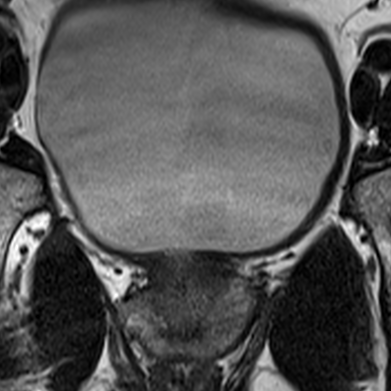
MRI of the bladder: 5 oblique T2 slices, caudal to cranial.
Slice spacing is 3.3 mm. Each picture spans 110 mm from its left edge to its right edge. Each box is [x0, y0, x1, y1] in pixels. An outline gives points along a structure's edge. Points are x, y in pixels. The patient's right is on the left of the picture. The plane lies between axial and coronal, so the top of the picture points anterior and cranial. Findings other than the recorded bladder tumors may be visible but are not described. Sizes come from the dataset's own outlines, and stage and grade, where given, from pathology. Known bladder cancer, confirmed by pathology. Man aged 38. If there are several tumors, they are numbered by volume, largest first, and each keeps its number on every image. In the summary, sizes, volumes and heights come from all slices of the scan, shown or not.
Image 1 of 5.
This image lies beyond the recorded tumor.
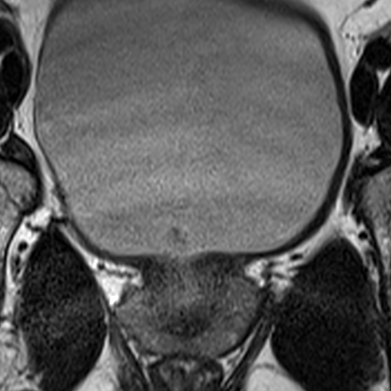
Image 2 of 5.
A mass is seen; it measures 6 x 6 mm on this slice. Its largest section is on another slice. Position: mass box [167, 227, 186, 244].
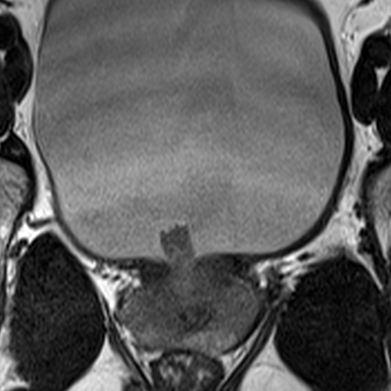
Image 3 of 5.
A mass measures 12 x 11 mm in this plane. Position: mass box [158, 223, 197, 262].
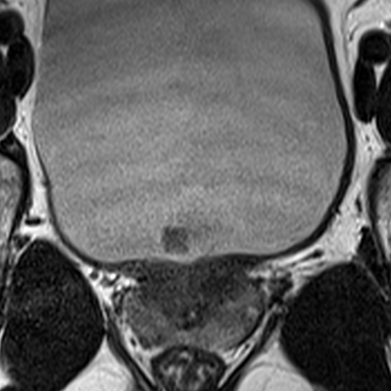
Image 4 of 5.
A mass is seen; it measures 10 x 9 mm on this slice. Position: mass box [158, 225, 188, 255].
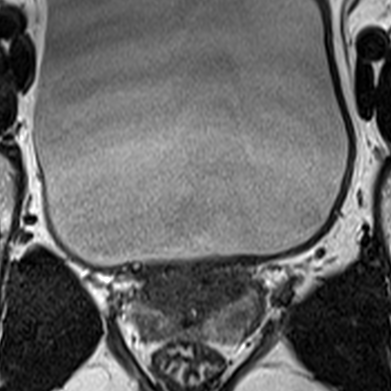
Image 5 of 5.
The slice passes just beyond the recorded tumor.
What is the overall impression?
- A single bladder tumor is recorded.
- The tumor: 12 x 11 mm; largest cross-section at or near image 3.
- Pathology recorded a low-grade, non-muscle-invasive tumor (pTa).